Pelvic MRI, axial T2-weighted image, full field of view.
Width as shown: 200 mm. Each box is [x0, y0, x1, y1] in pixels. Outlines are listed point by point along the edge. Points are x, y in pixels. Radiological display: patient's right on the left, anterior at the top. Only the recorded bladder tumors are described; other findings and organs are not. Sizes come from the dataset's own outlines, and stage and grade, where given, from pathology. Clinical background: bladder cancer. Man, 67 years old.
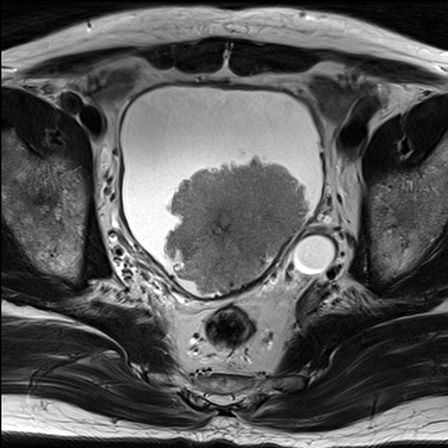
A tumor is seen; it measures 71 x 56 mm on this slice.
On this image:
- Tumor: outline 254,156 287,165 303,184 310,210 294,235 248,282 220,294 195,290 172,272 171,262 175,265 182,258 181,249 171,258 163,255 167,231 178,219 168,213 168,196 178,179 193,170
Pathology recorded a low-grade, muscle-invasive tumor (pT4).